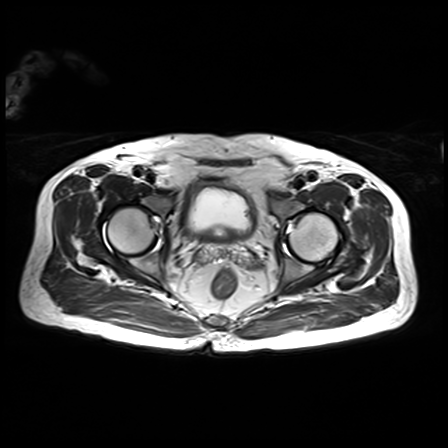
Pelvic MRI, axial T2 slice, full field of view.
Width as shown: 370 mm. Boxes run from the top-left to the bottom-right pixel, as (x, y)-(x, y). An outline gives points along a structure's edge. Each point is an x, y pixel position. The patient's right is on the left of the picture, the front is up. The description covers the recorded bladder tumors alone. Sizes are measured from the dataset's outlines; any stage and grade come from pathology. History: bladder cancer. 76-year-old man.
Findings: A bladder tumor is seen to the patient's left of the midline; it measures 1.1 x 0.7 cm on this slice. Its largest section is on another slice.
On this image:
- Bladder tumor: box (244, 207)-(251, 217)